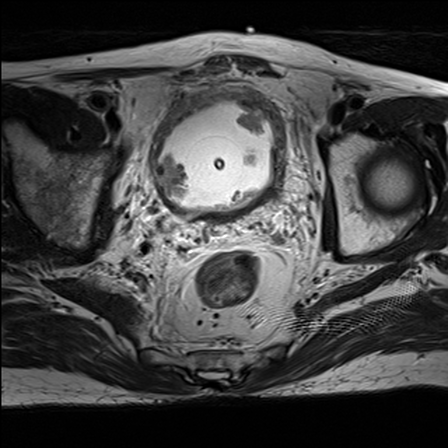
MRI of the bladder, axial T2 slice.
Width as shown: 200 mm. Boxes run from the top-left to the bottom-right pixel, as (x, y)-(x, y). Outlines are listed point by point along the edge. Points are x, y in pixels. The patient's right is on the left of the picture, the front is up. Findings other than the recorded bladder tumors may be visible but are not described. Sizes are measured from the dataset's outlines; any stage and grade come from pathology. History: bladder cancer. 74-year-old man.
There are two recorded tumor areas on this image, sized in this plane. Area 1: 49 x 25 mm. Area 2: 14 x 12 mm.
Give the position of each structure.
Tumor area 1: outline (165, 153) (174, 156) (184, 167) (182, 184) (186, 188) (186, 195) (179, 200) (184, 206) (210, 206) (233, 202) (255, 188) (259, 189) (259, 193) (256, 198) (223, 212) (184, 214) (165, 202) (167, 199) (158, 186) (154, 167) (161, 163).
Tumor area 2 is seen at outline (252, 108) (259, 108) (263, 112) (261, 121) (263, 129) (255, 135) (249, 133) (237, 123) (238, 115).
Each is recorded as non-muscle-invasive (pT1), high grade.